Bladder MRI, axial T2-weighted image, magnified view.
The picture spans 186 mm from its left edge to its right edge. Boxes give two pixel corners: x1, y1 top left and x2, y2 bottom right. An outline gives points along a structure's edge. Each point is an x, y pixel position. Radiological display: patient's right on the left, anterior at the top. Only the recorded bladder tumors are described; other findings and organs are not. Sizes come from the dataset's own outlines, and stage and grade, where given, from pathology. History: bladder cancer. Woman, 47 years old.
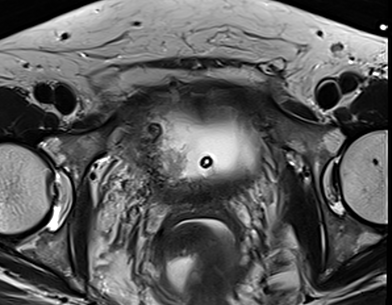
A bladder mass is seen; it measures 2.1 x 1.5 cm on this slice. This slice lies below its largest section.
[{"name": "bladder mass", "at": "outline 165,134 170,136 171,147 186,153 186,170 175,176 165,175 159,169 158,144"}]